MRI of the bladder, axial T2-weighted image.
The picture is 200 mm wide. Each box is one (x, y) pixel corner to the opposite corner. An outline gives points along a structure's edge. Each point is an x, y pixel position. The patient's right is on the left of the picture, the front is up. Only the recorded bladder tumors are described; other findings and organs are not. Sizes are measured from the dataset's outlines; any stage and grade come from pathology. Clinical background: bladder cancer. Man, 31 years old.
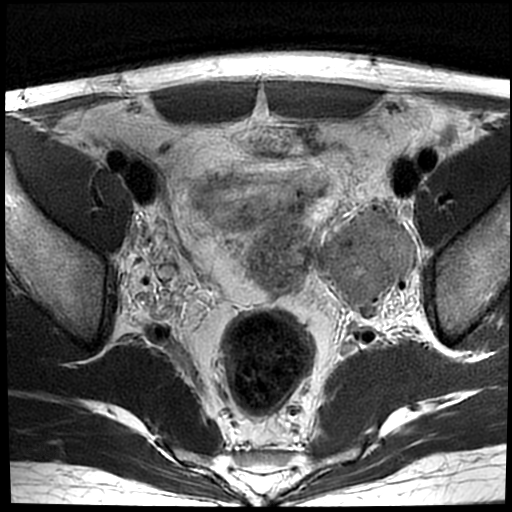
Findings: A tumor is seen; it measures 3.3 x 2.6 cm on this slice. Its largest section is on another slice.
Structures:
- Tumor: outline 285,217 307,224 305,235 311,259 300,283 290,294 269,297 243,267 243,259 250,236